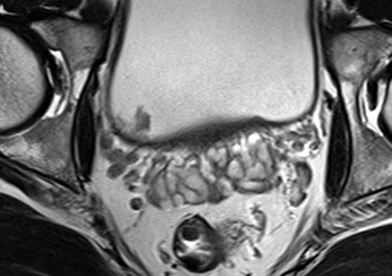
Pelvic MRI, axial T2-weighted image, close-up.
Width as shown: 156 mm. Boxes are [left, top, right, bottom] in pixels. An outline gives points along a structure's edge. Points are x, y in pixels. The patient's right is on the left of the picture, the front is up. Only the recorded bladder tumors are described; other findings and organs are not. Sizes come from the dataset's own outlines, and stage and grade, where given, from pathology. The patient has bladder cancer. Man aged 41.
Tumor area 1 is seen at outline 139,104 143,104 145,109 153,117 153,128 148,136 151,139 150,142 129,139 121,132 120,126 115,121 115,115 126,118 136,112.
Tumor area 2 occupies box [249, 113, 268, 123].
There are two recorded tumor areas on this image, sized in this plane. Area 1: 18 x 15 mm on the patient's right. Area 2: 8 x 4 mm to the patient's left of the midline, larger on other slices.
Pathology, the same for each: non-muscle-invasive, pTa, low grade.